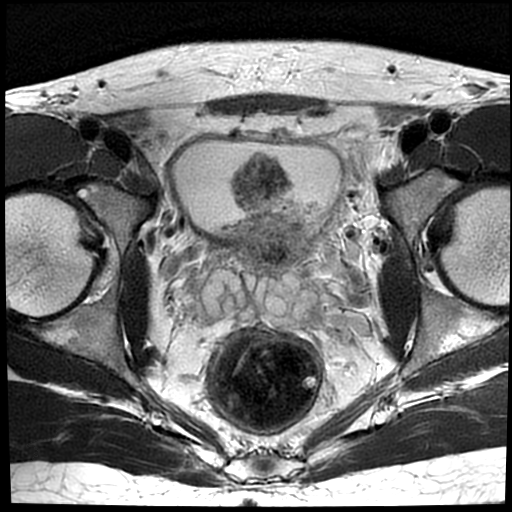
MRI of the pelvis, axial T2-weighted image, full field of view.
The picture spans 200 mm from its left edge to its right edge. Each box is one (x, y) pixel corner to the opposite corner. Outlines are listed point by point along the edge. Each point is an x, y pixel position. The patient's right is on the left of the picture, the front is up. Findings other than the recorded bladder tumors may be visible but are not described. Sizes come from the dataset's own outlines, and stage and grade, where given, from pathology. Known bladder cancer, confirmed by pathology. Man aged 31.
Findings: There is a bladder tumor, 47 x 40 mm on this image.
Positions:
- Bladder tumor: outline 255,154 274,157 294,181 293,202 313,203 317,207 313,242 305,259 296,264 277,269 256,266 237,256 216,232 219,223 243,211 230,194 230,184 242,161
Pathology: muscle-invasive bladder cancer, pT4, high grade.